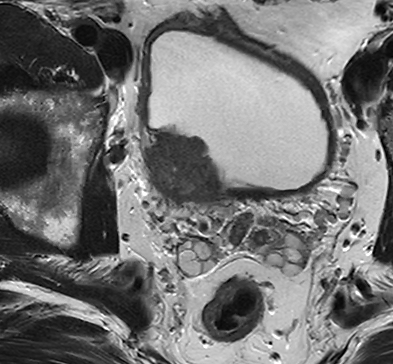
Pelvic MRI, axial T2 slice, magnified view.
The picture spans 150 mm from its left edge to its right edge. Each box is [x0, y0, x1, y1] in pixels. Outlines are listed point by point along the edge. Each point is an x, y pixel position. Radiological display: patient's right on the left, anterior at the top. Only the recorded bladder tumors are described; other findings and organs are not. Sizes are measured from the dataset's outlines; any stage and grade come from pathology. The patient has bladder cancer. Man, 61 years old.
[{"name": "bladder mass", "at": "outline 163,124 170,124 184,136 197,136 202,140 206,153 214,159 218,168 222,200 174,202 155,184 145,160 145,150 156,138 158,126"}]
A bladder mass is seen on the patient's right; it measures 38 x 25 mm on this slice.
Pathology recorded a high-grade, muscle-invasive tumor (pT3).